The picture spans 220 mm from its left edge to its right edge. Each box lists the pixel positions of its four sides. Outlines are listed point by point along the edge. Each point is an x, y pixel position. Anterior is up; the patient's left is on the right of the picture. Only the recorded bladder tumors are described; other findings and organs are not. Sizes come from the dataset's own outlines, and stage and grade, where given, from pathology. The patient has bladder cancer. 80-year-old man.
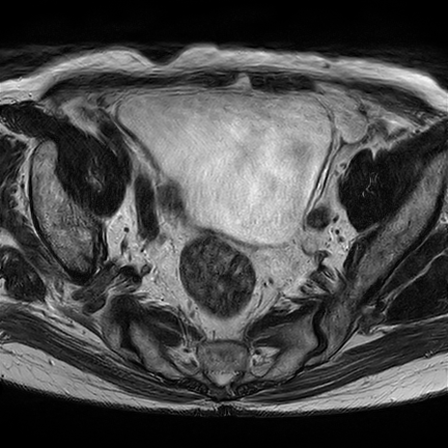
MRI of the pelvis, T2-weighted axial section.
A mass to the patient's right of the midline measures 2.6 x 1.4 cm in this plane. Its largest section is on another slice.
The mass lies at box left=156, top=173, right=186, bottom=222.